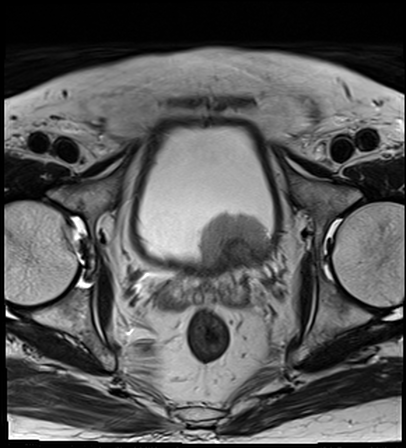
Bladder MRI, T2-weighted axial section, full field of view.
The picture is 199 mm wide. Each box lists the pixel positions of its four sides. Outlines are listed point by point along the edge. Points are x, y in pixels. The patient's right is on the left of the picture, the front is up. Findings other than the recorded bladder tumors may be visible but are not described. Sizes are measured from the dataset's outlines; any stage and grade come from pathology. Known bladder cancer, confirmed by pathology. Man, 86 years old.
A bladder tumor is seen; it measures 3.7 x 2.7 cm on this slice.
The bladder tumor lies at box left=196, top=210, right=269, bottom=266.
Pathology recorded a high-grade, non-muscle-invasive tumor (pT1).